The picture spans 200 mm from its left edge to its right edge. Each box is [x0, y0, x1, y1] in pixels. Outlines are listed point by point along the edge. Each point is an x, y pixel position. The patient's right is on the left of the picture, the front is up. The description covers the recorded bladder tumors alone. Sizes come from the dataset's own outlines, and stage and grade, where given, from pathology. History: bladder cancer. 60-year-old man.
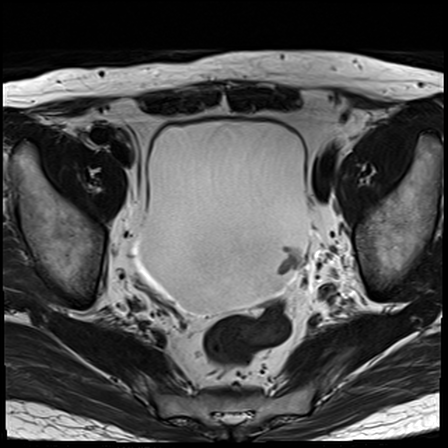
MRI of the bladder, T2-weighted axial section, whole slice.
A tumor is seen to the patient's left of the midline; it measures 17 x 13 mm on this slice. Its largest section is on another slice.
[{"name": "tumor", "at": "outline 289,245 301,248 301,256 304,259 304,263 300,268 296,269 291,268 284,273 277,275 276,273 277,266 289,255 287,252 282,252 280,249 282,247"}]